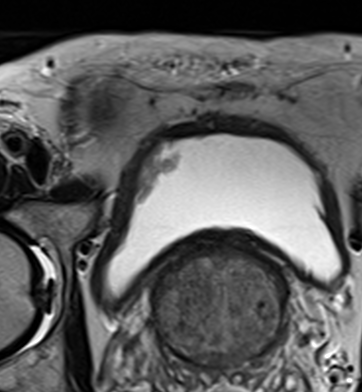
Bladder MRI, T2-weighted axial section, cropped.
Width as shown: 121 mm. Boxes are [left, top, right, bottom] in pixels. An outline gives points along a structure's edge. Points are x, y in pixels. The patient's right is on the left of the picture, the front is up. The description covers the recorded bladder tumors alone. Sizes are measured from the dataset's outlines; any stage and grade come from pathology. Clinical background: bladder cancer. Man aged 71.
There is a bladder tumor to the patient's right of the midline, 25 x 12 mm on this image.
[{"name": "bladder tumor", "at": "outline 161,142 175,142 169,148 165,144 159,150 159,157 163,159 179,152 179,163 171,177 165,177 159,173 154,183 154,191 148,195 142,205 138,205 136,203 140,187 138,171 142,169 142,163 150,156 150,152"}]
Recorded pathology: non-muscle-invasive, Ta.